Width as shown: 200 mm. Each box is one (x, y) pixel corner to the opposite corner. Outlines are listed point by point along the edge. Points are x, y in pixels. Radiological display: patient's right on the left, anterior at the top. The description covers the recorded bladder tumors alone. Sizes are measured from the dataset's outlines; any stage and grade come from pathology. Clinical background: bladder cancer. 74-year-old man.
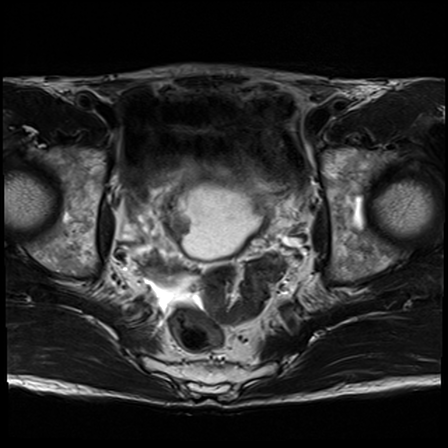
Bladder MRI, axial T2-weighted image.
Findings: There is a tumor, 14 x 9 mm on this image. This slice lies above its largest section.
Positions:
- Tumor: outline 174,210 181,214 186,214 189,217 191,231 186,233 181,240 177,237 172,224